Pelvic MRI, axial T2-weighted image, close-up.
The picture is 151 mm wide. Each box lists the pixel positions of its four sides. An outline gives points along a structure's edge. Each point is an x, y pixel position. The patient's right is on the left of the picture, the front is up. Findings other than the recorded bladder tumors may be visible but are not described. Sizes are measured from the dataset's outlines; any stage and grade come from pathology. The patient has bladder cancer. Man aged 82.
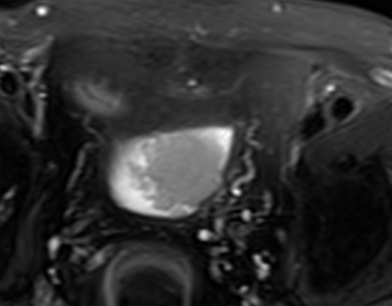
A mass is seen; it measures 40 x 34 mm on this slice.
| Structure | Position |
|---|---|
| mass | outline (168, 131) (205, 131) (225, 146) (222, 185) (194, 214) (163, 214) (140, 197) (126, 168) (151, 137) |
Recorded pathology: muscle-invasive, T2.